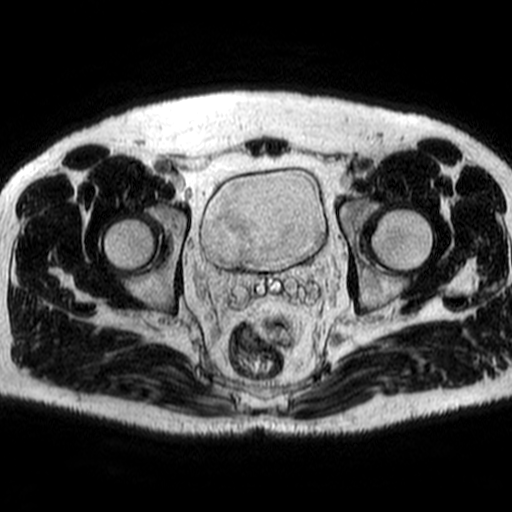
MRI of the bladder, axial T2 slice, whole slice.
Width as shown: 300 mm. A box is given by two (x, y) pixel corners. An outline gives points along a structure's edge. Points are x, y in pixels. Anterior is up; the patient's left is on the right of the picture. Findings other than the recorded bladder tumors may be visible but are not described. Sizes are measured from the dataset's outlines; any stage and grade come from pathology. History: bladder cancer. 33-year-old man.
There is a mass to the patient's left of the midline, 9 x 5 mm on this image. This slice lies above its largest section.
[{"name": "mass", "at": "box (316, 231)-(324, 244)"}]